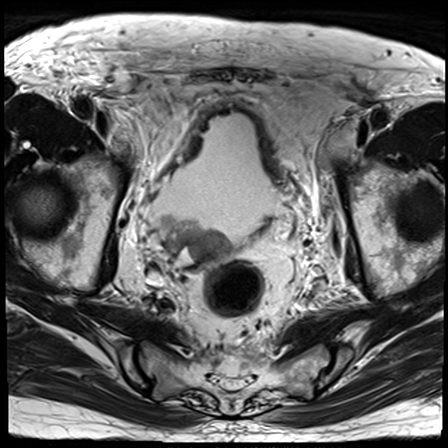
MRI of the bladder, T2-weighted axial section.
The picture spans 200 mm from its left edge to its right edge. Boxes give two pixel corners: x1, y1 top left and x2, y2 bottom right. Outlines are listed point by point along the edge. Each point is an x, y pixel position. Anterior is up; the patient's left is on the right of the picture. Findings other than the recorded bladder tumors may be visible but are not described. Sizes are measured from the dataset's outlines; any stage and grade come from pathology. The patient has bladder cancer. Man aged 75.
Mass: outline 163,212 171,212 175,221 196,219 205,230 219,228 233,242 233,251 223,258 202,263 189,255 186,242 177,255 172,255 163,241 167,238 167,231 156,228.
A mass is seen; it measures 37 x 21 mm on this slice. Its largest section is on another slice.